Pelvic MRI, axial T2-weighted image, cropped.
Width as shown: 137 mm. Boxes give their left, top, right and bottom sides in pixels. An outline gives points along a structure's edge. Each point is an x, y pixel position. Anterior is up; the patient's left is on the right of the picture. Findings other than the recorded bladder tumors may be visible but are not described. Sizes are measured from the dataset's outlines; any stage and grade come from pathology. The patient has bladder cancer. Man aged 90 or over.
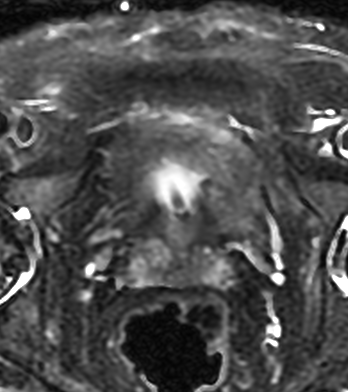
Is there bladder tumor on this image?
A bladder tumor is seen on the patient's left; it measures 28 x 23 mm on this slice. It is larger on other slices.
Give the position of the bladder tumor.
Outline (202, 184) (216, 184) (227, 189) (241, 184) (254, 184) (263, 197) (263, 209) (250, 213) (257, 218) (257, 227) (220, 230) (214, 220) (205, 213).